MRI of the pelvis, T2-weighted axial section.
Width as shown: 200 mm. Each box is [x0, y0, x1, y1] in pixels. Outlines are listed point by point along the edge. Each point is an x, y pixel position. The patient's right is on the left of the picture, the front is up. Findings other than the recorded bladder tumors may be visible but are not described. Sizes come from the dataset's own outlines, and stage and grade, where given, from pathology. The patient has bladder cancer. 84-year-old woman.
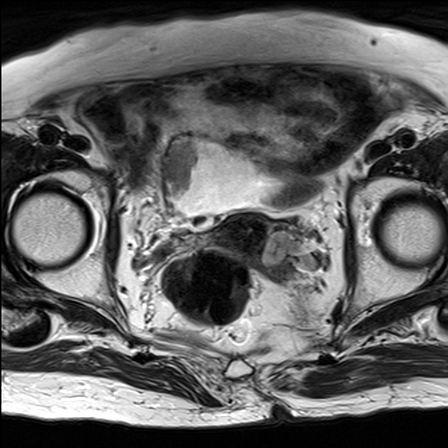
A bladder tumor on the patient's right measures 28 x 16 mm in this plane.
The bladder tumor occupies box [165, 140, 198, 199].
On pathology this was muscle-invasive (T3, invading perivesical tissue) and high grade.